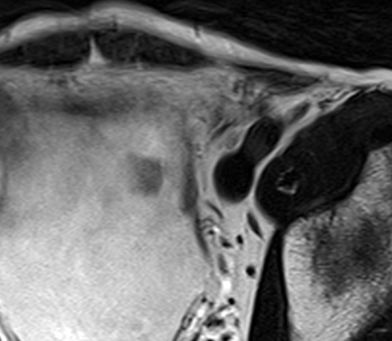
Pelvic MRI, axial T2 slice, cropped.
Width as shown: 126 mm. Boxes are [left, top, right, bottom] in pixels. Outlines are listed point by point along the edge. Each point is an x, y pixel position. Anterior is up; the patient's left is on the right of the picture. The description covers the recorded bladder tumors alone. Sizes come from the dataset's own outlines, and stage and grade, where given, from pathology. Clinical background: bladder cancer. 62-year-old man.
A bladder mass is seen to the patient's left of the midline; it measures 18 x 16 mm on this slice.
The bladder mass lies at outline 128,150 154,156 167,167 158,196 138,196 127,191 125,152.
Pathology recorded a high-grade, muscle-invasive tumor (pT2).